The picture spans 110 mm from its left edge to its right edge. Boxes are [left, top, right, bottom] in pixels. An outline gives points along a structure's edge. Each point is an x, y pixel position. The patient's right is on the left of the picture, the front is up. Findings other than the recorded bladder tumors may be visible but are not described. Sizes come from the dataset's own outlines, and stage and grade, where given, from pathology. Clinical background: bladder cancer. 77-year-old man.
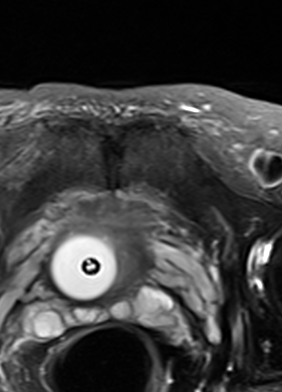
MRI of the bladder, axial T2-weighted image, magnified view.
A bladder tumor is seen; it measures 2.9 x 1.5 cm on this slice. It is larger on other slices.
[{"name": "bladder tumor", "at": "box [112, 222, 145, 296]"}]